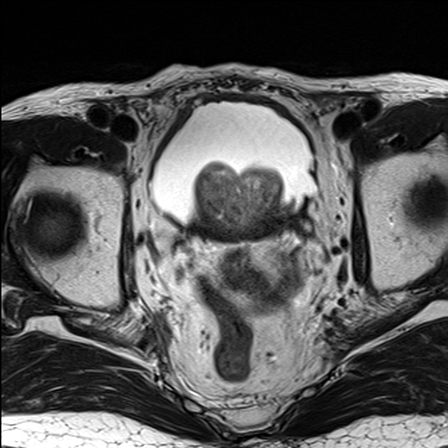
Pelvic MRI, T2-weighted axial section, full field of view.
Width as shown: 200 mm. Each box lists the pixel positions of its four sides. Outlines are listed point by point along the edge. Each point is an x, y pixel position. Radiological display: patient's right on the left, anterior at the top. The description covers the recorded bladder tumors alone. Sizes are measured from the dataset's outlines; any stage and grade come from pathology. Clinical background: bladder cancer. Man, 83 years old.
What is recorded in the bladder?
There is a tumor on the patient's left, 1.3 x 0.5 cm on this image. This slice lies below its largest section.
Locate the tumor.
Box left=276, top=196, right=296, bottom=216.